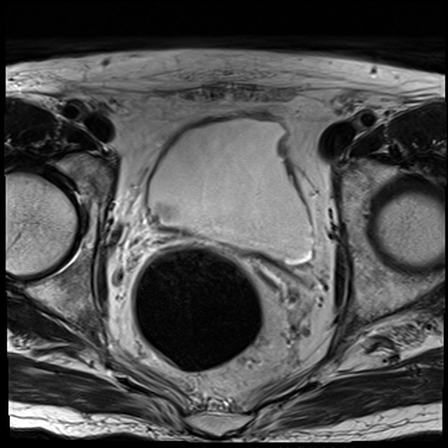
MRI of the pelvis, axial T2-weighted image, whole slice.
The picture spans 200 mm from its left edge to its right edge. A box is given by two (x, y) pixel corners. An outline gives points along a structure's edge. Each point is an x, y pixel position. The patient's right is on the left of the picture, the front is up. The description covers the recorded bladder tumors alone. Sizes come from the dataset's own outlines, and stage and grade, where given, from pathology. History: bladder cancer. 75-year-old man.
Findings: There is a tumor on the patient's right, 13 x 11 mm on this image.
On this image:
- Tumor: box (151, 200)-(178, 222)
Recorded pathology: non-muscle-invasive, Ta.